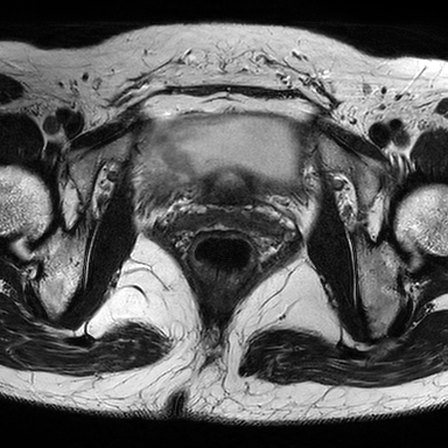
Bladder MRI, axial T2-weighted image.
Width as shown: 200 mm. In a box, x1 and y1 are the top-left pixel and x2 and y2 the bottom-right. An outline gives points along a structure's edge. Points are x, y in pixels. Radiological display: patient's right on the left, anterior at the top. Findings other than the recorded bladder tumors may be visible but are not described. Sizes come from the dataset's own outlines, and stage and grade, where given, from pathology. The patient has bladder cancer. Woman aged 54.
A bladder mass to the patient's right of the midline measures 31 x 29 mm in this plane.
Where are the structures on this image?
Bladder mass: box x1=141 y1=130 x2=195 y2=194.
On pathology this was muscle-invasive (T2, invading muscle) and high grade.